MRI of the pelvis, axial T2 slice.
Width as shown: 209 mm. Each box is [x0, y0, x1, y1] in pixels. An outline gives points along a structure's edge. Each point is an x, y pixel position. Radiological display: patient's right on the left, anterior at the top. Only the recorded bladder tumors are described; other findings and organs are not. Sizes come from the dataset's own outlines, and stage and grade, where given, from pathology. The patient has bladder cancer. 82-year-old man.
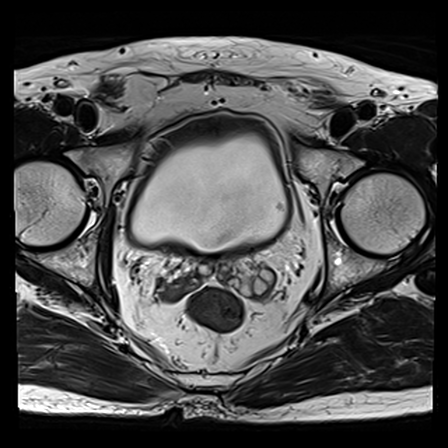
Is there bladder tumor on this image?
There are three recorded tumor areas on this image, sized in this plane. Area 1: 1.4 x 0.5 cm, larger on other slices. Area 2: 6 x 5 mm on the patient's left. Area 3: 5 x 4 mm to the patient's left of the midline. Some of the recorded areas overlap.
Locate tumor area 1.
Box [230, 234, 258, 244].
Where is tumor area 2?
Box [276, 202, 286, 210].
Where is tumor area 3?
Box [276, 202, 283, 210].
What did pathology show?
Pathology, the same for each: non-muscle-invasive, pTa, low grade.